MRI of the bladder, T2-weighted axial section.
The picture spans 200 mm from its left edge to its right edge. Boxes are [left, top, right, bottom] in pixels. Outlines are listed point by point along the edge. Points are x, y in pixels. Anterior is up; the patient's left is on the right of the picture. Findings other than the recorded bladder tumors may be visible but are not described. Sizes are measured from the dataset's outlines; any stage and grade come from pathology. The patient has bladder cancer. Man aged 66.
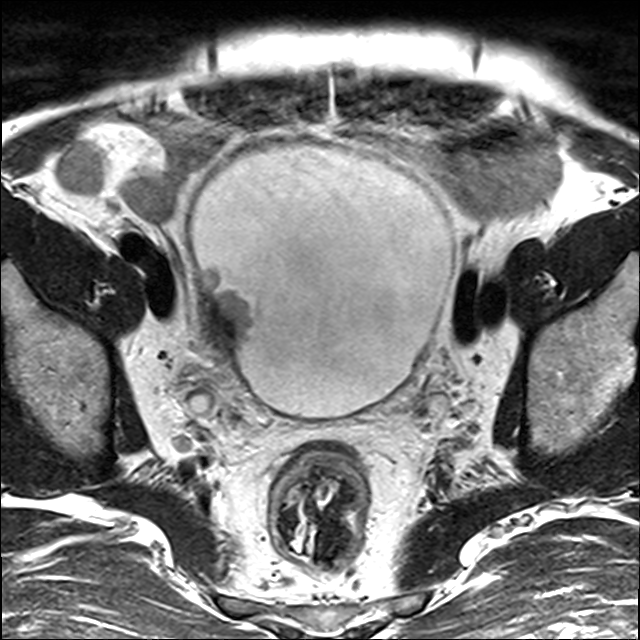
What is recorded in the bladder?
There is a bladder mass to the patient's right of the midline, 29 x 18 mm on this image.
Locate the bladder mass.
Box [194, 266, 250, 354].
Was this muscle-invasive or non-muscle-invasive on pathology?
Pathology: muscle-invasive bladder cancer, pT3, high grade.